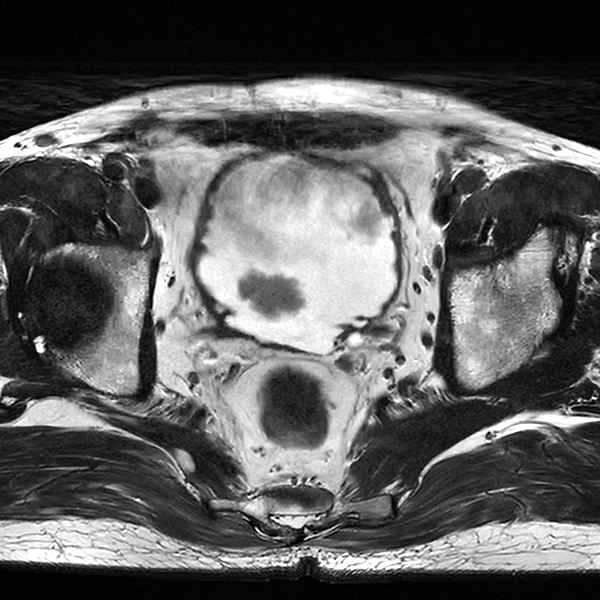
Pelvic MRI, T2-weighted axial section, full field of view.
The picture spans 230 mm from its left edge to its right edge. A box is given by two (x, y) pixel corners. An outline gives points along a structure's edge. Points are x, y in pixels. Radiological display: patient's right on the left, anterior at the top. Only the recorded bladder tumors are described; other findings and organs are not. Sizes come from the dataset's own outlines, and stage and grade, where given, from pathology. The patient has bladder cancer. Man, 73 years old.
There are two recorded tumor areas on this image, sized in this plane. Area 1: 2.9 x 2.0 cm. Area 2: 1.9 x 1.5 cm on the patient's left.
Tumor area 1 occupies box (235, 267)-(306, 322).
Tumor area 2: box (343, 198)-(384, 245).
Pathology, the same for each: non-muscle-invasive, pTa, high grade.